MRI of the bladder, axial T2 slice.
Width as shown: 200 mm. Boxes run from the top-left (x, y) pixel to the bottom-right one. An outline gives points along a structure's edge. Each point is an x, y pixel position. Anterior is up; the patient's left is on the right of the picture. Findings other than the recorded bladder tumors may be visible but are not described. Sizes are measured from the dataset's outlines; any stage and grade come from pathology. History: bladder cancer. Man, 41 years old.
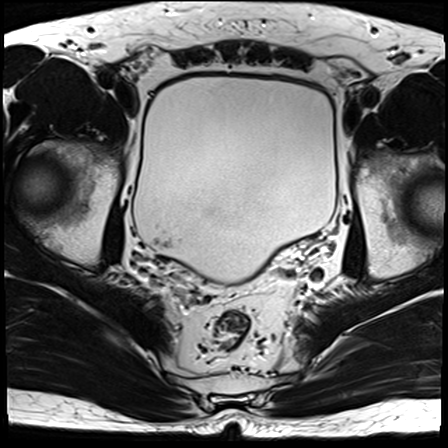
Findings: A tumor on the patient's right measures 10 x 6 mm in this plane. This slice lies above its largest section.
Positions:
- Tumor: box (151, 237) to (171, 247)